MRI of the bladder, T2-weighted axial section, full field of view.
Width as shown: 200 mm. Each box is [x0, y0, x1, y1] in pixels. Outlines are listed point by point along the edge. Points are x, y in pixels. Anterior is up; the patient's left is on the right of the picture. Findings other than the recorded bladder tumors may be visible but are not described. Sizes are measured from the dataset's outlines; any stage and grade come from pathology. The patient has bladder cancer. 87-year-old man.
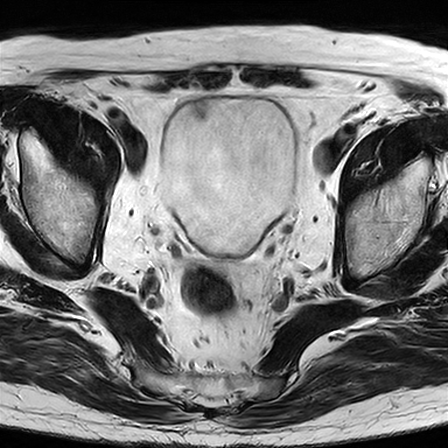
The mass occupies box [191, 98, 208, 120].
A mass is seen; it measures 1.1 x 0.9 cm on this slice.
Recorded pathology: non-muscle-invasive, Ta.